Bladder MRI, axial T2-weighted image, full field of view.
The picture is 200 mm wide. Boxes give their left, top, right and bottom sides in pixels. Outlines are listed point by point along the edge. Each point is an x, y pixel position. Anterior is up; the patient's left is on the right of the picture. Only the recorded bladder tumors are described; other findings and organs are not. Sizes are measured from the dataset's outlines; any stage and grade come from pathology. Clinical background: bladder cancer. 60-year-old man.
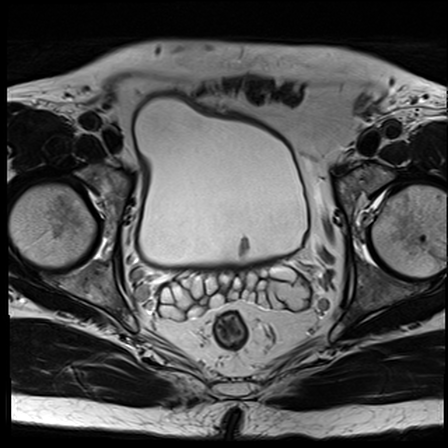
A bladder mass is seen; it measures 1.1 x 0.6 cm on this slice.
The bladder mass lies at box left=238, top=234, right=250, bottom=257.
On pathology this was non-muscle-invasive (Ta, non-invasive papillary carcinoma) and low grade.